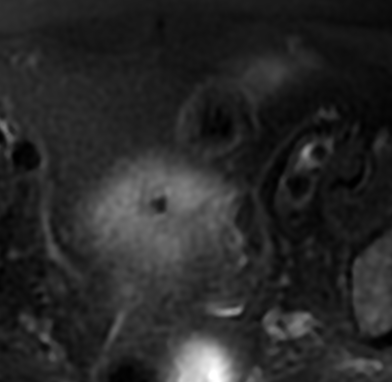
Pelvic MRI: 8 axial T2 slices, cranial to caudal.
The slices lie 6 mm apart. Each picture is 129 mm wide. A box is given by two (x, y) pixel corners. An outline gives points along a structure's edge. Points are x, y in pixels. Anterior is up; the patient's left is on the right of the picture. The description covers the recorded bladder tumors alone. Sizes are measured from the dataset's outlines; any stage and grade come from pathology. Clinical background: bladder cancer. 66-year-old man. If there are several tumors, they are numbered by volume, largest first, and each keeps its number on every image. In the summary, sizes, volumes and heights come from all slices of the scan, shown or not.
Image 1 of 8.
This image lies above the recorded tumor.
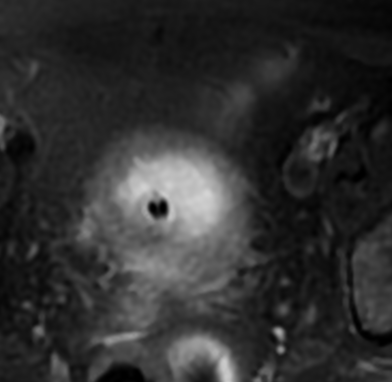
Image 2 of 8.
A tumor to the patient's left of the midline measures 3.0 x 1.6 cm in this plane. This slice lies above its largest section. Position: tumor box (184, 201)-(249, 279).
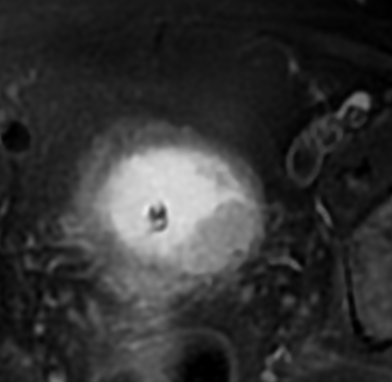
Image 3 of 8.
A tumor on the patient's left measures 3.6 x 2.3 cm in this plane. Position: tumor box (161, 201)-(258, 275).
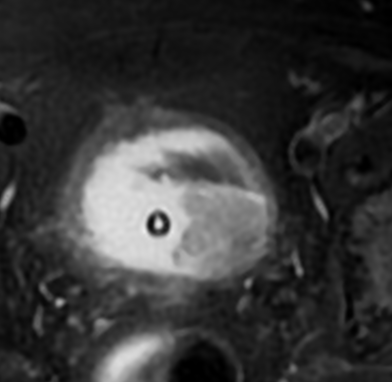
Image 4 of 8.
A tumor is seen to the patient's left of the midline; it measures 3.6 x 3.3 cm on this slice. Position: tumor box (169, 182)-(267, 279).
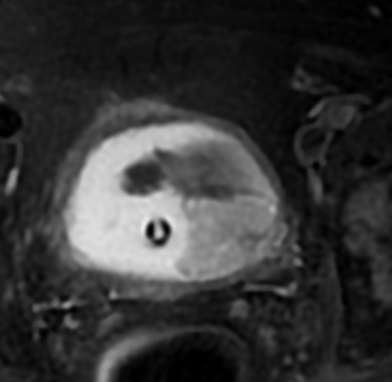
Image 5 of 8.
A tumor on the patient's left measures 4.0 x 3.1 cm in this plane. Position: tumor box (176, 193)-(284, 275).
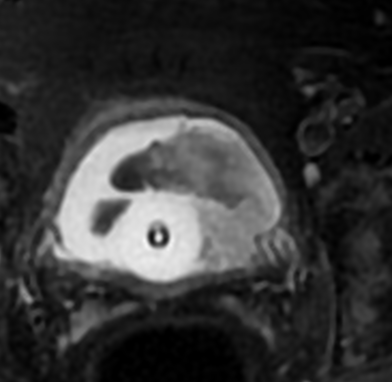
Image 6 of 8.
There is a tumor to the patient's left of the midline, 3.5 x 2.7 cm on this image. Position: tumor box (188, 191)-(275, 271).
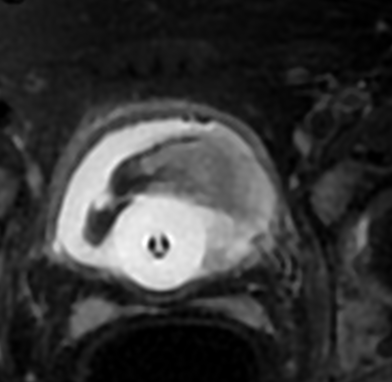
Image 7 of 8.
A tumor is seen to the patient's left of the midline; it measures 2.2 x 2.0 cm on this slice. Its largest section is on another slice. Position: tumor box (195, 210)-(256, 273).
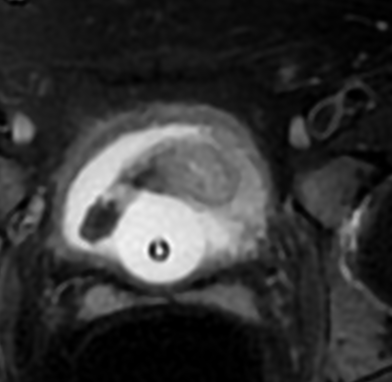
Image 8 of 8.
This image lies below the recorded tumor.
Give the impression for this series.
A single bladder tumor is recorded. The tumor: 4.0 x 3.1 x 3.6 cm to the patient's left of the midline, about 19 mL; largest cross-section at or near image 5. Pathology recorded a low-grade, non-muscle-invasive tumor (pT1).